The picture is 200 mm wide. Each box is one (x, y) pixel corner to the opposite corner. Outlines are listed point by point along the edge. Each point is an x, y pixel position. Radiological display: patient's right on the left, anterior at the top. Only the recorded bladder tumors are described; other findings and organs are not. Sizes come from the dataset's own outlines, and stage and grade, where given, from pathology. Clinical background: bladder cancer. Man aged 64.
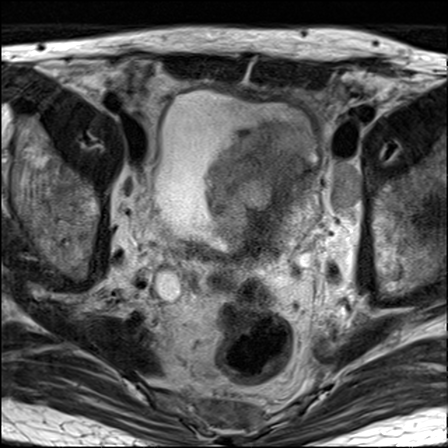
Pelvic MRI, axial T2-weighted image.
A mass is seen; it measures 65 x 46 mm on this slice.
Positions:
- Mass: box (204, 119) to (320, 250)
On pathology this was muscle-invasive (T3, invading perivesical tissue) and high grade.